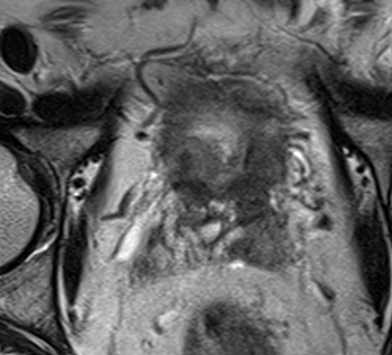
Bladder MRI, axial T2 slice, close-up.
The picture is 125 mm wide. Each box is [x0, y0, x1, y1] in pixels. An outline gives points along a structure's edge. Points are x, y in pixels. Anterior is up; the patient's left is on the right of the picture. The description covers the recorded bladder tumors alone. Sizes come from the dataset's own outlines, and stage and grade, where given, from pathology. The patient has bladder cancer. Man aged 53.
The tumor is seen at box [188, 133, 232, 181].
There is a tumor, 21 x 14 mm on this image.
On pathology this was muscle-invasive (T2, invading muscle) and high grade.